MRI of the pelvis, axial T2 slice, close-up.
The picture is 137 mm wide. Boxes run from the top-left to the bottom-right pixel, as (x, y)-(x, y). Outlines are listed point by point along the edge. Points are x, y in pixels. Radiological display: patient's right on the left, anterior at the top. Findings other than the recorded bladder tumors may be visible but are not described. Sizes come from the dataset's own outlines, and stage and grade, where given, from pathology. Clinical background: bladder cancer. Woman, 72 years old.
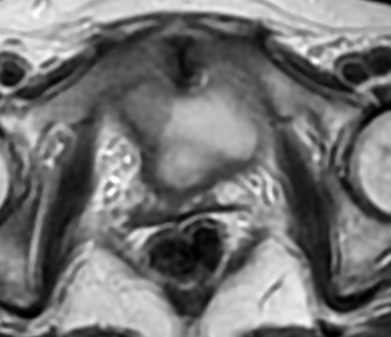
The bladder tumor occupies box (114, 80)-(171, 145).
A bladder tumor measures 24 x 21 mm in this plane. Its largest section is on another slice.